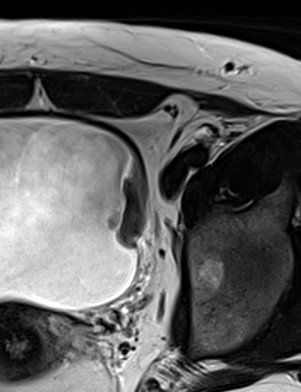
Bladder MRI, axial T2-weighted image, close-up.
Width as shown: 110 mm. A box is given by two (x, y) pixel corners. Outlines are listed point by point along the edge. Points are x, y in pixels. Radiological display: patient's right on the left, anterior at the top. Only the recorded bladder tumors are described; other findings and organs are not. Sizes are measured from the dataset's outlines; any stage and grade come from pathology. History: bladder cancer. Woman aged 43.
Findings: There is a tumor on the patient's left, 34 x 12 mm on this image.
Positions:
- Tumor: outline (131, 156) (141, 177) (143, 223) (134, 247) (120, 247) (112, 235) (110, 220) (122, 208) (122, 180) (127, 177)
Recorded pathology: muscle-invasive, T2.